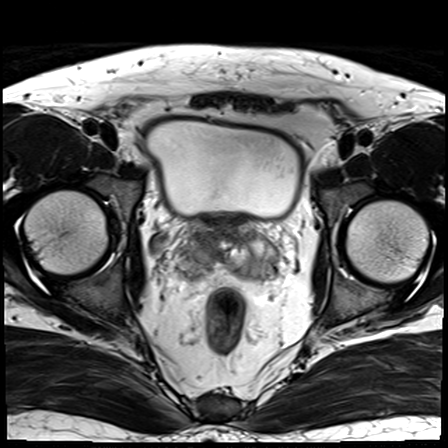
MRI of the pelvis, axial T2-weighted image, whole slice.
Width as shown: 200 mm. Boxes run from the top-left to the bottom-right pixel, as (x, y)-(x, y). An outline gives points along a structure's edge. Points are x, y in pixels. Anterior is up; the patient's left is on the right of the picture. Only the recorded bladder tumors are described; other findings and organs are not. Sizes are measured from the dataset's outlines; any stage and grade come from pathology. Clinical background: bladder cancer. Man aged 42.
A tumor on the patient's left measures 16 x 14 mm in this plane.
The tumor is seen at box (262, 151)-(294, 178).
Pathology recorded a low-grade, non-muscle-invasive tumor (pTa).